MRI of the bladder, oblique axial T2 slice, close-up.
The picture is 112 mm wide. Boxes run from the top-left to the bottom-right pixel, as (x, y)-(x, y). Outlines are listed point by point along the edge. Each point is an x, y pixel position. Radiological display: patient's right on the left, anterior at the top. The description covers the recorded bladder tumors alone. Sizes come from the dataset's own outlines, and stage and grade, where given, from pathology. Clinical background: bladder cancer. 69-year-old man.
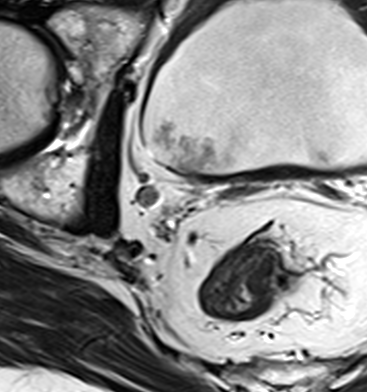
A mass is seen on the patient's right; it measures 23 x 15 mm on this slice.
[{"name": "mass", "at": "outline (164, 119) (177, 123) (168, 134) (174, 138) (170, 146) (174, 156) (183, 154) (179, 144) (183, 136) (197, 140) (197, 156) (207, 136) (217, 166) (207, 162) (201, 170) (174, 170) (172, 164) (179, 160) (168, 154) (162, 140) (154, 142) (154, 131)"}]
Pathology: non-muscle-invasive bladder cancer, pTa, low grade.